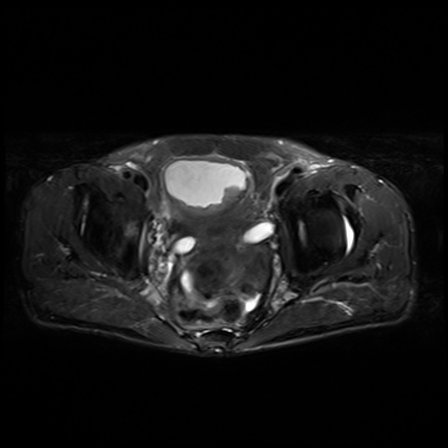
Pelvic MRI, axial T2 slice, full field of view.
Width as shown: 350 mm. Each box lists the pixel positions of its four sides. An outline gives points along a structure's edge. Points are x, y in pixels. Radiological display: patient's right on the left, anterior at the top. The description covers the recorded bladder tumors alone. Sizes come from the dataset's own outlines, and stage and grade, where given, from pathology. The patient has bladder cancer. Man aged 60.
A tumor measures 78 x 59 mm in this plane.
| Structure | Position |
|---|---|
| tumor | box left=169, top=182, right=266, bottom=252 |
Pathology recorded a high-grade, muscle-invasive tumor (pT4).